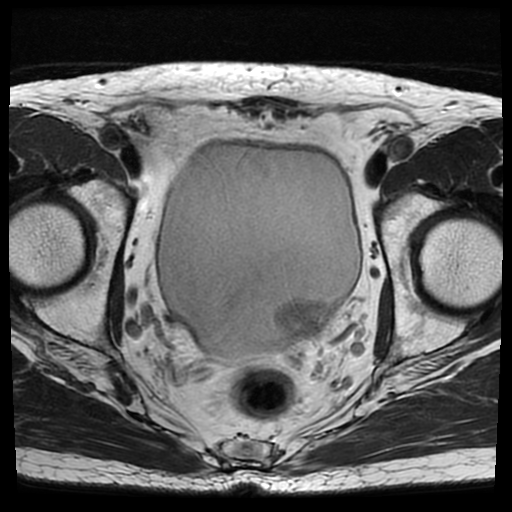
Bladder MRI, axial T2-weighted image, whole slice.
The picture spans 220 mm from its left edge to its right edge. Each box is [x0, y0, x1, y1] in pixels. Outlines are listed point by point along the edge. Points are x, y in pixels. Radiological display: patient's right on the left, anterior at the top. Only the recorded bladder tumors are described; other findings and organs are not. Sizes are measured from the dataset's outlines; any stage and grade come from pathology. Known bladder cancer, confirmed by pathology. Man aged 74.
A mass is seen on the patient's left; it measures 34 x 17 mm on this slice.
Mass: outline 342,294 347,297 340,302 333,315 319,329 297,336 296,339 285,337 279,333 275,318 277,309 281,304 294,299 333,300.
On pathology this was muscle-invasive (T2, invading muscle) and high grade.